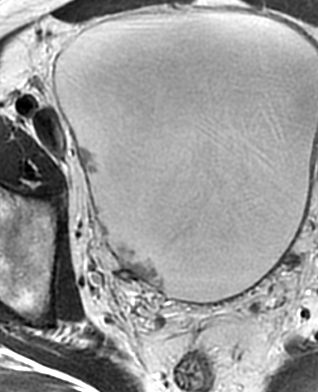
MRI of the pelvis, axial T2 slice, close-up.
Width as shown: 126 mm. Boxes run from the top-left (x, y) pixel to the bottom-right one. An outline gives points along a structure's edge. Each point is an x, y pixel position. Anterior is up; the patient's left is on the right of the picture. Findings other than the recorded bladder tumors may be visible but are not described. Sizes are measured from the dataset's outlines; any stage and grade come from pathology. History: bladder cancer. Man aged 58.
Two tumor areas are recorded; sizes are in this plane. Area 1: 26 x 9 mm to the patient's right of the midline, largest section on another slice. Area 2: 12 x 6 mm on the patient's right.
Tumor area 1 is seen at outline 117,245 126,246 138,258 152,261 161,275 163,288 155,288 136,271 128,268 123,256 116,249.
Tumor area 2 lies at box (79, 148) to (96, 173).